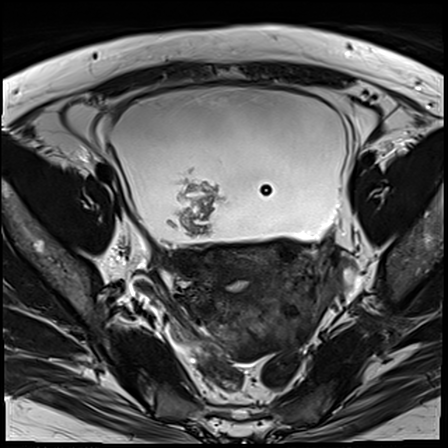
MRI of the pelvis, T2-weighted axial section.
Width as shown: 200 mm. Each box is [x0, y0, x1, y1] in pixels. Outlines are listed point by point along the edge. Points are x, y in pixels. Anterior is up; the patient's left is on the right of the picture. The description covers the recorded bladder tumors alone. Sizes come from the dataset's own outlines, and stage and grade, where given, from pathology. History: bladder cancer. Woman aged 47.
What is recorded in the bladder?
There are two recorded tumor areas on this image, sized in this plane. Area 1: 34 x 26 mm, larger on other slices. Area 2: 9 x 4 mm to the patient's right of the midline.
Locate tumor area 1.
Outline 188,165 193,165 195,168 192,174 193,182 209,178 212,181 220,181 224,189 224,205 210,217 213,231 206,238 182,234 181,221 172,213 185,210 185,205 178,203 175,199 179,191 175,182 185,174.
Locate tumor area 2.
Box [165, 216, 177, 233].